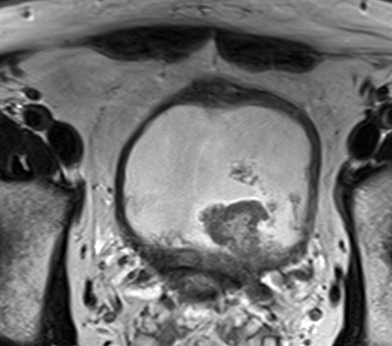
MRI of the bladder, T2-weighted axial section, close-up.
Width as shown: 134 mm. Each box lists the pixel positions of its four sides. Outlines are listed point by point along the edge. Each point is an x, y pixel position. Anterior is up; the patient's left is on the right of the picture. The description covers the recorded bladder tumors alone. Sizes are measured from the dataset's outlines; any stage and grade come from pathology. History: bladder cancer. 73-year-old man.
There are three recorded tumor areas on this image, sized in this plane. Area 1: 3.4 x 2.5 cm. Area 2: 1.7 x 0.9 cm. Area 3: 1.5 x 0.6 cm on the patient's left.
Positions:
- Tumor area 1: outline (241, 199) (261, 199) (267, 205) (268, 201) (281, 201) (272, 214) (274, 223) (268, 226) (263, 225) (259, 230) (281, 241) (287, 248) (268, 252) (254, 261) (243, 261) (226, 248) (214, 245) (203, 234) (203, 223) (197, 221) (199, 210) (212, 205) (234, 205)
- Tumor area 2: outline (232, 161) (248, 163) (252, 168) (256, 168) (257, 170) (256, 177) (261, 179) (261, 185) (267, 192) (263, 194) (257, 181) (256, 183) (234, 181) (230, 175)
- Tumor area 3: box left=290, top=190, right=302, bottom=231
Pathology recorded a high-grade, non-muscle-invasive tumor (pT1).